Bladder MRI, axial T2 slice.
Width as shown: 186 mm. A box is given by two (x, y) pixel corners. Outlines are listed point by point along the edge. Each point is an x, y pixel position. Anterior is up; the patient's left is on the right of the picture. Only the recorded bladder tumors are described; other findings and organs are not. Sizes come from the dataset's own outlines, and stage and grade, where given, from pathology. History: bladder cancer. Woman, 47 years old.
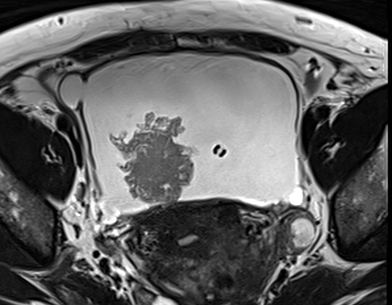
There is a bladder tumor, 47 x 47 mm on this image.
On this image:
- Bladder tumor: outline (149, 111) (182, 116) (184, 130) (174, 140) (195, 146) (192, 182) (182, 187) (179, 200) (172, 204) (130, 199) (122, 184) (125, 174) (115, 171) (115, 163) (124, 159) (107, 141) (109, 132) (116, 136) (126, 130) (125, 142)
Pathology recorded a low-grade, non-muscle-invasive tumor (pTa).